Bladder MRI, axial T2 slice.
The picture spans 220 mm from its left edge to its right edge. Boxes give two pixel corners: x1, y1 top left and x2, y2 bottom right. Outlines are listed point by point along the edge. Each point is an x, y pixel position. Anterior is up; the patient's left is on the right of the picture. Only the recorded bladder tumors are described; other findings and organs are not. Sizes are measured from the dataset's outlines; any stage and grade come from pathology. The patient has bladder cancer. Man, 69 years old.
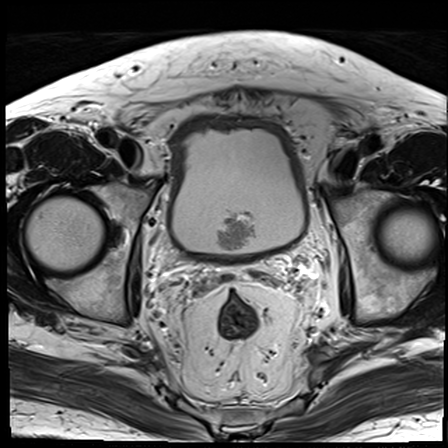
Findings: A mass measures 25 x 20 mm in this plane.
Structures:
- Mass: box x1=216 y1=207 x2=257 y2=251
Pathology result: pTa, non-invasive papillary carcinoma; low grade.